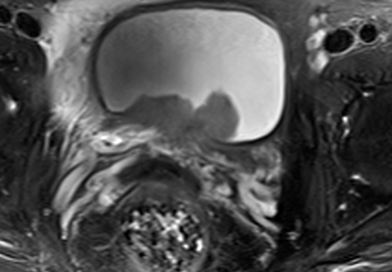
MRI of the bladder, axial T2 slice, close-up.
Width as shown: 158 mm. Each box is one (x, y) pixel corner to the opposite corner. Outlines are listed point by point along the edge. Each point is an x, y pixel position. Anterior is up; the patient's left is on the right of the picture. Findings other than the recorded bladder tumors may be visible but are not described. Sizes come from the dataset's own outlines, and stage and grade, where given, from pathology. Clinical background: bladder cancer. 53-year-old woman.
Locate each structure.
The bladder mass is seen at box (104, 89) to (239, 142).
There is a bladder mass, 5.5 x 2.2 cm on this image.
Pathology: muscle-invasive bladder cancer, pT2, high grade.